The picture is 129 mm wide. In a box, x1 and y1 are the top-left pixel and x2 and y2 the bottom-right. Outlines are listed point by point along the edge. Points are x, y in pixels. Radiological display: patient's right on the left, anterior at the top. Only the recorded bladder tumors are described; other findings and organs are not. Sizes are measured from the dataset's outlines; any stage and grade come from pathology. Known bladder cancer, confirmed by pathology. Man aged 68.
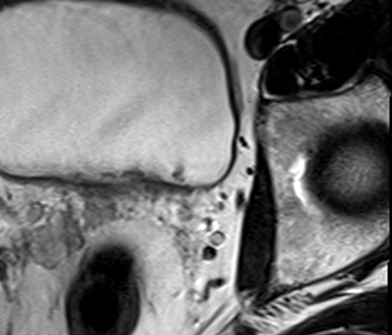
Pelvic MRI, T2-weighted axial section, close-up.
A mass measures 7 x 6 mm in this plane. This slice lies below its largest section.
[{"name": "mass", "at": "box x1=122 y1=160 x2=142 y2=176"}]